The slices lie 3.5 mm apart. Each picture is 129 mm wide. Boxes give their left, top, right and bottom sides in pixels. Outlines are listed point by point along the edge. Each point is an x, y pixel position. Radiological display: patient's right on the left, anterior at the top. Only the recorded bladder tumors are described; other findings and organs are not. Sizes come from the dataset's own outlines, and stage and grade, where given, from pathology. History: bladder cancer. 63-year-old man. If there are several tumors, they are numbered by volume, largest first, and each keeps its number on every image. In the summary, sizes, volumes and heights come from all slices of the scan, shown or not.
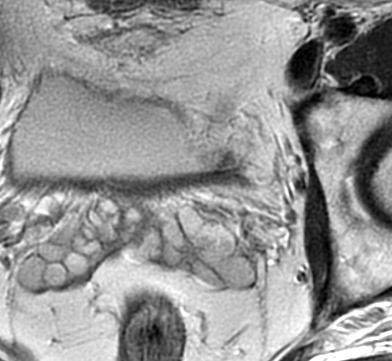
Bladder MRI: 6 axial T2-weighted images, ordered from cranial to caudal.
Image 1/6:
This image lies above the recorded tumor.
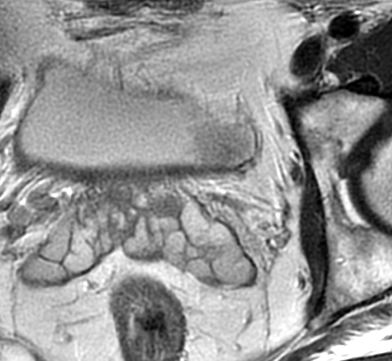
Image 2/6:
A bladder tumor on the patient's left measures 23 x 18 mm in this plane. Position: bladder tumor box left=190, top=115, right=255, bottom=166.
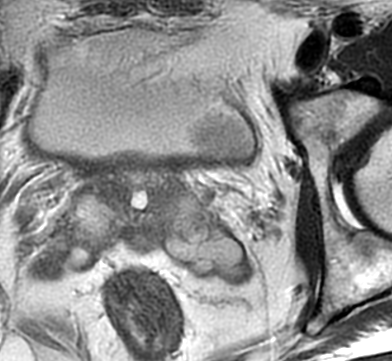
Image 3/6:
A bladder tumor on the patient's left measures 23 x 18 mm in this plane. Position: bladder tumor box left=186, top=106, right=253, bottom=160.
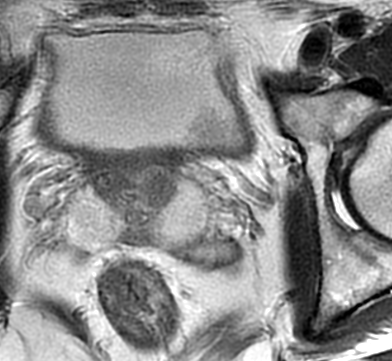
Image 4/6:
A bladder tumor on the patient's left measures 22 x 15 mm in this plane. Position: bladder tumor box left=180, top=104, right=247, bottom=148.
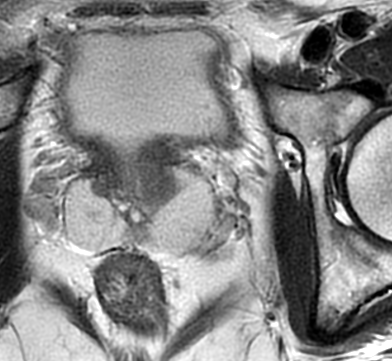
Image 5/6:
There is a bladder tumor on the patient's left, 11 x 8 mm on this image. It is larger on other slices. Position: bladder tumor box left=204, top=113, right=230, bottom=138.
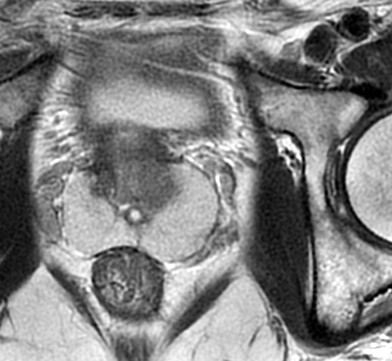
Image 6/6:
The slice passes just below the recorded tumor.
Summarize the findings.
- A single bladder tumor is recorded.
- The tumor: 23 x 18 x 14 mm to the patient's left of the midline, about 3 mL; largest cross-section at or near image 3.
- On pathology this was non-muscle-invasive (Ta, non-invasive papillary carcinoma) and high grade.